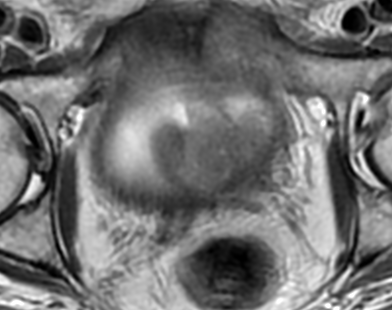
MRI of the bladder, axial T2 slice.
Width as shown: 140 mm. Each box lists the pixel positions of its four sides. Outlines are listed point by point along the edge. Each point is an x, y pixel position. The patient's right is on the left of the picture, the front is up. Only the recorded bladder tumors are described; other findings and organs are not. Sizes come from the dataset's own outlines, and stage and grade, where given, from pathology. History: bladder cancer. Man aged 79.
There is a tumor, 37 x 35 mm on this image.
The tumor lies at outline (195, 97) (244, 112) (265, 108) (273, 114) (277, 134) (256, 171) (228, 183) (205, 183) (193, 177) (191, 103).
On pathology this was muscle-invasive (T2, invading muscle) and high grade.